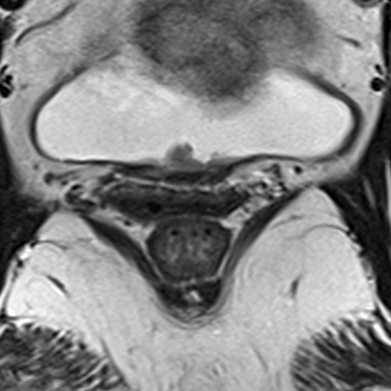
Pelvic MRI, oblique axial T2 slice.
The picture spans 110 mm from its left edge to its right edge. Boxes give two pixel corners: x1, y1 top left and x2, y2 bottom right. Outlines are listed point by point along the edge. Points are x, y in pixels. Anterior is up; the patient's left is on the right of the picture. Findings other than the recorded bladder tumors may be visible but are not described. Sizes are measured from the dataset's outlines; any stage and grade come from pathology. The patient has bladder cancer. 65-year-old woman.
Findings: There is a bladder mass, 2.1 x 0.9 cm on this image.
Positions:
- Bladder mass: box x1=156 y1=143 x2=228 y2=168
On pathology this was non-muscle-invasive (T1, invading subepithelial connective tissue) and high grade.